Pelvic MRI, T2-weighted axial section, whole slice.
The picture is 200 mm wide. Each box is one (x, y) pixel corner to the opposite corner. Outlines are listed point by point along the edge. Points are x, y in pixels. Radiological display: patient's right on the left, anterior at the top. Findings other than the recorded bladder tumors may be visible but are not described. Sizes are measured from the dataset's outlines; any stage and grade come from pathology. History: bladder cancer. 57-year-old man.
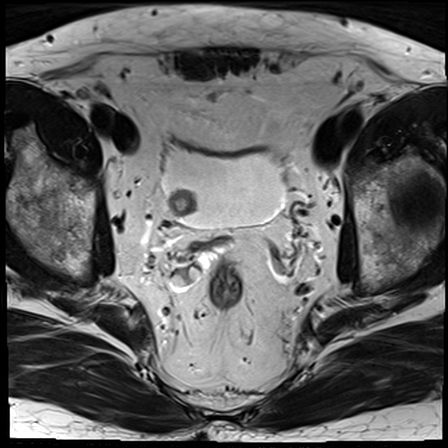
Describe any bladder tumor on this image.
There is a bladder mass to the patient's right of the midline, 1.5 x 1.5 cm on this image.
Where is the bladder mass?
Box (167, 188) to (198, 217).
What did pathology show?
Pathology recorded a low-grade, non-muscle-invasive tumor (pTa).